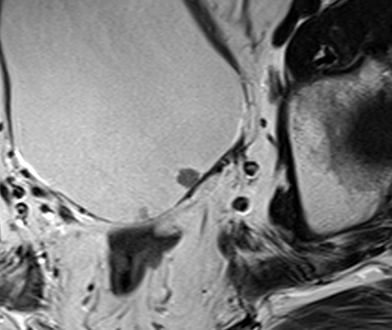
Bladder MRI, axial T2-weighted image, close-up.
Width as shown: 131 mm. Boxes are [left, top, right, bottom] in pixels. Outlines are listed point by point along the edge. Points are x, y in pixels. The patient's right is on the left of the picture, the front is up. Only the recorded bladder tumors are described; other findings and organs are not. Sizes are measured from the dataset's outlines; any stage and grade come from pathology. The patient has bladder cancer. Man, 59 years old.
Findings: There are two recorded tumor areas on this image, sized in this plane. Area 1: 10 x 7 mm on the patient's left. Area 2: 6 x 5 mm.
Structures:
- Tumor area 1: box [174, 169, 202, 188]
- Tumor area 2: box [135, 206, 147, 218]
On pathology this was non-muscle-invasive (Ta, non-invasive papillary carcinoma) and high grade.